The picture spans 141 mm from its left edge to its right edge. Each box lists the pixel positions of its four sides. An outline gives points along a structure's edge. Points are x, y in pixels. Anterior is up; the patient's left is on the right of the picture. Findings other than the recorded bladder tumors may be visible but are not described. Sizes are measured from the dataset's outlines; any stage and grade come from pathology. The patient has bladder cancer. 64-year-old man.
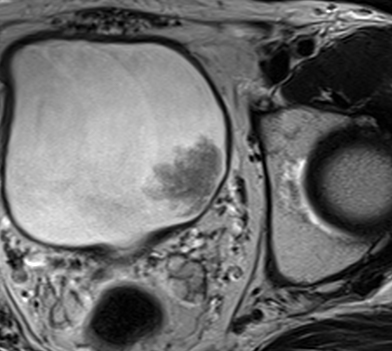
Bladder MRI, axial T2 slice, magnified view.
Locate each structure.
The tumor is seen at box left=139, top=132, right=221, bottom=218.
A tumor is seen to the patient's left of the midline; it measures 33 x 27 mm on this slice.
On pathology this was non-muscle-invasive (Ta, non-invasive papillary carcinoma) and low grade.